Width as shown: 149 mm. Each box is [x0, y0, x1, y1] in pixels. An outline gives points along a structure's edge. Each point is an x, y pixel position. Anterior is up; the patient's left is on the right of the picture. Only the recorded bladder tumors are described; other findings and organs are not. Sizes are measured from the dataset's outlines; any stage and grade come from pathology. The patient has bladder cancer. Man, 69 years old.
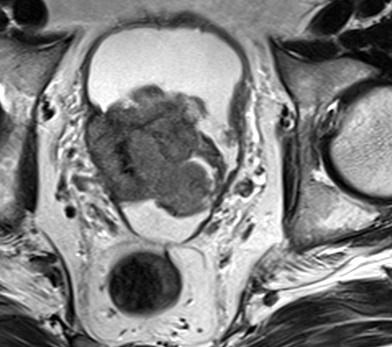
MRI of the pelvis, axial T2-weighted image.
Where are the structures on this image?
The bladder mass is seen at outline 143,84 189,92 204,105 197,128 227,166 222,194 205,213 174,218 153,199 113,199 86,149 87,113.
A bladder mass measures 60 x 51 mm in this plane.
Pathology result: pT2, invading muscle; high grade.